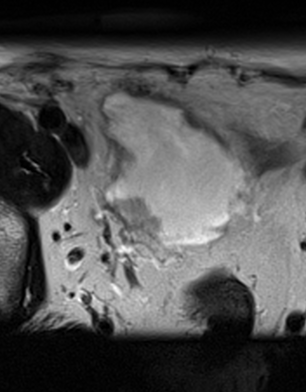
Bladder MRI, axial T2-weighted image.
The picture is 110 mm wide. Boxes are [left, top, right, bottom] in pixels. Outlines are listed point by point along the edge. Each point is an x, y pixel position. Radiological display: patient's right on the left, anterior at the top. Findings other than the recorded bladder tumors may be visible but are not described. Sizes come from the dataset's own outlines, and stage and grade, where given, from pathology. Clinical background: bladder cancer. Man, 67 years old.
A tumor is seen to the patient's right of the midline; it measures 22 x 11 mm on this slice. It is larger on other slices.
[{"name": "tumor", "at": "box [113, 195, 161, 237]"}]